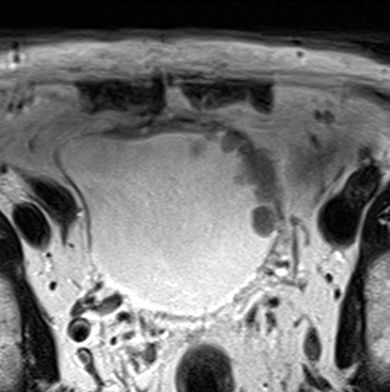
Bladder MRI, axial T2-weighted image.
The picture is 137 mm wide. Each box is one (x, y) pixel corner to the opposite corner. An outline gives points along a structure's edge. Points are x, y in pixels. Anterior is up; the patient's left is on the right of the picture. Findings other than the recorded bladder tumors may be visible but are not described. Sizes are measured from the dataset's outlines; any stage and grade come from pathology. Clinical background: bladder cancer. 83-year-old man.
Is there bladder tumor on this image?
Four tumor areas are recorded; sizes are in this plane. Area 1: 24 x 14 mm. Area 2: 13 x 13 mm to the patient's left of the midline, pTa low grade on pathology. Area 3: 9 x 8 mm, pTa low grade on pathology. Area 4: 7 x 6 mm, pTa low grade on pathology.
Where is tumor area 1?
Box (232, 143) to (274, 202).
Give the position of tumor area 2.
Box (250, 203) to (281, 238).
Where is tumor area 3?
Box (219, 130) to (243, 152).
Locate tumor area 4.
Box (187, 137) to (204, 154).